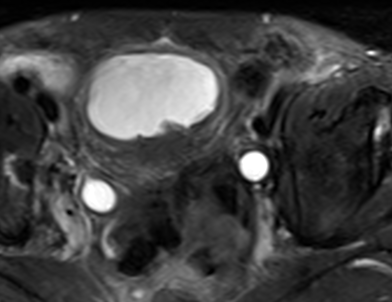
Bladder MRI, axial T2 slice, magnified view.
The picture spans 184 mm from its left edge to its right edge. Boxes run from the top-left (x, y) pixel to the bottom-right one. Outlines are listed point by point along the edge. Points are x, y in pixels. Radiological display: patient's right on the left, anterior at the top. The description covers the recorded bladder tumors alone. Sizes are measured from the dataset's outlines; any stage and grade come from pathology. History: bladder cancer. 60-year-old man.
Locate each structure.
Bladder tumor: box (79, 105) to (222, 178).
A bladder tumor is seen; it measures 6.9 x 3.2 cm on this slice. It is larger on other slices.